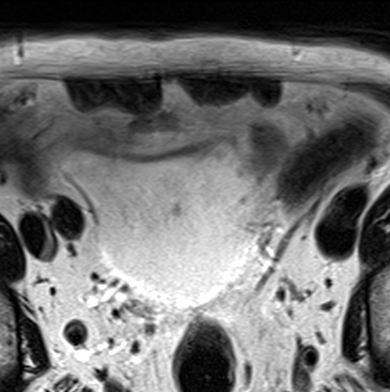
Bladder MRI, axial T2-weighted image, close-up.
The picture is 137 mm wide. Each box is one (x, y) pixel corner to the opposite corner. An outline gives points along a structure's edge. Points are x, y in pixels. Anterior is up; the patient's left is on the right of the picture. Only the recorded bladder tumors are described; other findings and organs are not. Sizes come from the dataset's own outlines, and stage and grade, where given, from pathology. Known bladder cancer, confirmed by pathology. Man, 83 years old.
Findings: There is a mass, 6 x 4 mm on this image. It is larger on other slices.
Structures:
- Mass: box (169, 202) to (179, 217)